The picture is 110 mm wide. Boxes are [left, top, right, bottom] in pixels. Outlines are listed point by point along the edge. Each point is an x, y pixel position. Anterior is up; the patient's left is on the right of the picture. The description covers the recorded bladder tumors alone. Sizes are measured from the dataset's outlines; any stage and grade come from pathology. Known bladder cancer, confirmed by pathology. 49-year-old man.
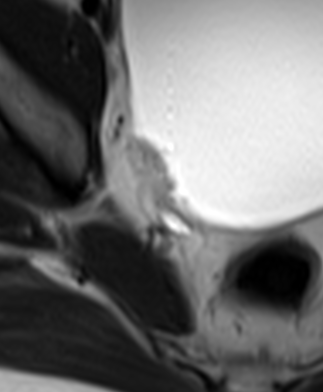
Pelvic MRI, axial T2 slice, magnified view.
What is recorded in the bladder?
A mass on the patient's right measures 37 x 10 mm in this plane.
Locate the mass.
Outline 141,134 144,134 161,154 168,168 168,175 175,181 171,188 185,198 202,219 195,219 181,212 161,195 134,144 134,137.
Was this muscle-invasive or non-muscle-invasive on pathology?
Pathology recorded a low-grade, non-muscle-invasive tumor (pTa).